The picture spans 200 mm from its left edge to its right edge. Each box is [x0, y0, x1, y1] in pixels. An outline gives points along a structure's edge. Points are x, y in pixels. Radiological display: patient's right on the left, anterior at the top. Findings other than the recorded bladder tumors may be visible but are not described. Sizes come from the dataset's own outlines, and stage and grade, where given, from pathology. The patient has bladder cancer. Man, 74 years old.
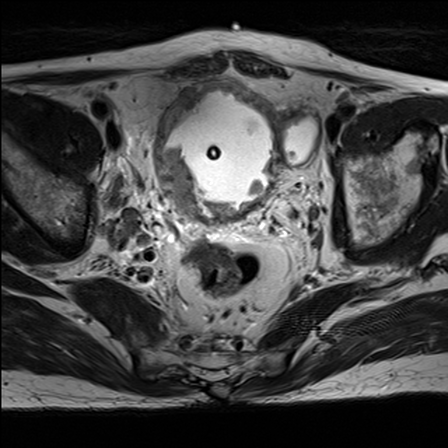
Bladder MRI, axial T2 slice, full field of view.
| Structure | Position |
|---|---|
| bladder mass | outline 179,144 191,186 196,192 205,217 213,214 205,199 230,200 234,209 238,203 249,202 254,196 248,186 256,178 262,191 251,207 237,219 213,224 200,224 175,212 157,168 161,157 |
A bladder mass measures 4.9 x 3.4 cm in this plane.
On pathology this was non-muscle-invasive (T1, invading subepithelial connective tissue) and high grade.